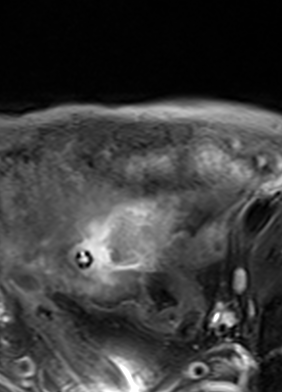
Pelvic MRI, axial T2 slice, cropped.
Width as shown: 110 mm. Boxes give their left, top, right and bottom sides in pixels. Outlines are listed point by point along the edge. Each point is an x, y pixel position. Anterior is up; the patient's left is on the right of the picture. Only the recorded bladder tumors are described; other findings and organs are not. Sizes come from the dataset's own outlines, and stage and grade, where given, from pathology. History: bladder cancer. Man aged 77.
A bladder mass on the patient's left measures 3.5 x 2.4 cm in this plane. Its largest section is on another slice.
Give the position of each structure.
Bladder mass: outline (164, 203) (176, 203) (180, 218) (162, 253) (153, 263) (114, 263) (106, 241) (116, 216) (122, 212) (149, 212).